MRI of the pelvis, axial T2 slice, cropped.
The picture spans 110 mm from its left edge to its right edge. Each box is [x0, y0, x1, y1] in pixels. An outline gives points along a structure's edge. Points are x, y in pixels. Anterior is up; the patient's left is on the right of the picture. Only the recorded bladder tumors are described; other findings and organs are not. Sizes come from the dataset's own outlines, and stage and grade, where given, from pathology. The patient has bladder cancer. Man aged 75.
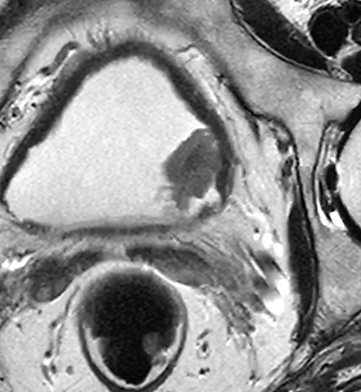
A tumor on the patient's left measures 2.8 x 1.7 cm in this plane.
Tumor: outline 202,124 207,127 221,148 218,172 201,197 191,198 188,209 180,211 170,193 162,166 168,153 192,129.
Pathology: muscle-invasive bladder cancer, pT2, high grade.